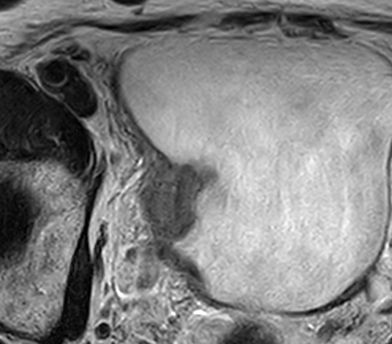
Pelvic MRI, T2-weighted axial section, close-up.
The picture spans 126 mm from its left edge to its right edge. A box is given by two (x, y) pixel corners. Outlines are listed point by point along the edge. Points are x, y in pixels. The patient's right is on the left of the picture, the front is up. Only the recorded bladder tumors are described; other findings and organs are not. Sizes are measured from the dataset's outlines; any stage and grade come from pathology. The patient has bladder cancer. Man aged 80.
Structures:
- Mass: outline (158, 154) (201, 169) (209, 182) (196, 196) (195, 223) (165, 250) (139, 214) (139, 176)
A mass on the patient's right measures 32 x 23 mm in this plane.
Recorded pathology: muscle-invasive, T3.